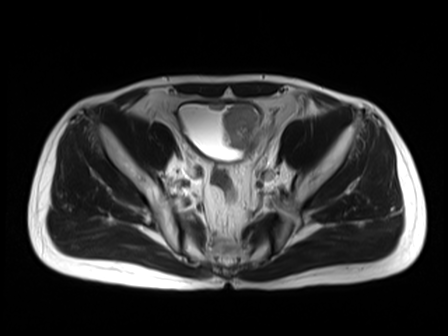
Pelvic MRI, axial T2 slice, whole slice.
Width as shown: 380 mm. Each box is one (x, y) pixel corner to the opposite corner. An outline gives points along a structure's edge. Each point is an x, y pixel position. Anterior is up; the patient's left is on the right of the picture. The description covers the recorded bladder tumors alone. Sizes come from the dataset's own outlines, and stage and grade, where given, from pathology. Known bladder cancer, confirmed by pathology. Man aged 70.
Two tumor areas are recorded; sizes are in this plane. Area 1: 40 x 30 mm. Area 2: 14 x 5 mm.
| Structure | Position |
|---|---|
| tumor area 1 | outline 237,104 249,105 256,115 258,126 251,132 245,149 237,149 231,144 230,135 223,123 224,112 |
| tumor area 2 | box (209, 105) to (224, 108) |
On pathology this was muscle-invasive (T2, invading muscle) and high grade.